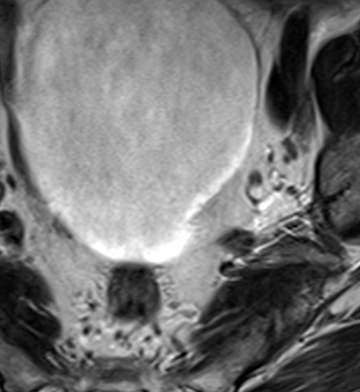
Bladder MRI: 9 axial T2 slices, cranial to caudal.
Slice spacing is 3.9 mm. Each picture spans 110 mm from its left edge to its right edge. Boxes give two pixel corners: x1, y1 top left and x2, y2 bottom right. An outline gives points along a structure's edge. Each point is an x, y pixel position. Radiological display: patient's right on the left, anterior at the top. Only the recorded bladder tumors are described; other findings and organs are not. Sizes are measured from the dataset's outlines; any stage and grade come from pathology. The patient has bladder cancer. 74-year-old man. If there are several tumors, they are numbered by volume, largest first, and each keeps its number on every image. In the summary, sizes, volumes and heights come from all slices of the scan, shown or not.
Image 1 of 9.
This image lies above the recorded tumor.
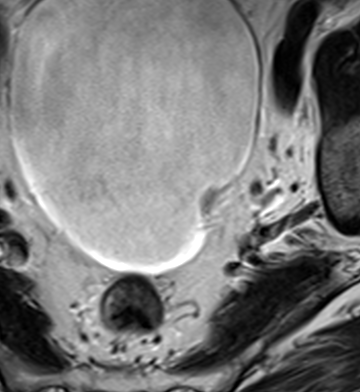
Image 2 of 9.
A tumor to the patient's left of the midline measures 11 x 5 mm in this plane. It is larger on other slices. Position: tumor box x1=199 y1=184 x2=218 y2=216.
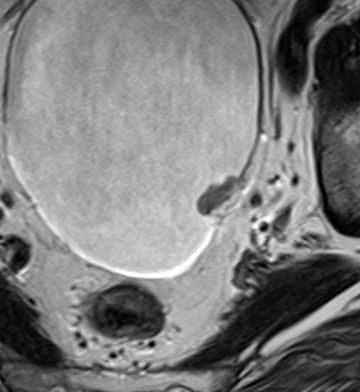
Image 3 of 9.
There is a tumor to the patient's left of the midline, 17 x 8 mm on this image. Position: tumor box x1=197 y1=174 x2=239 y2=214.
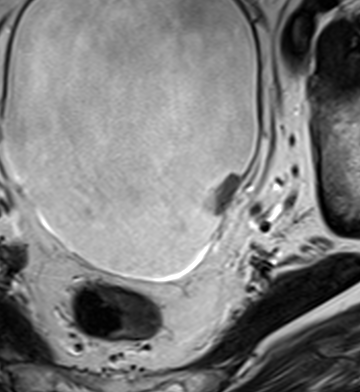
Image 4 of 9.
There is a tumor to the patient's left of the midline, 15 x 8 mm on this image. Its largest section is on another slice. Position: tumor box x1=213 y1=170 x2=243 y2=214.
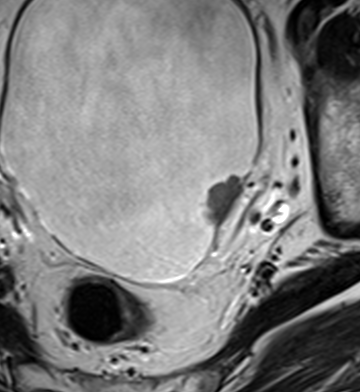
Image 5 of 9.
There is a tumor to the patient's left of the midline, 18 x 10 mm on this image. Position: tumor box x1=199 y1=172 x2=241 y2=227.
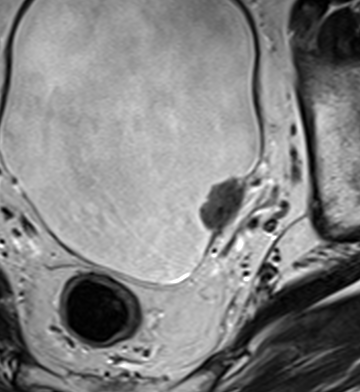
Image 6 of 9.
A tumor is seen to the patient's left of the midline; it measures 19 x 12 mm on this slice. Position: tumor box x1=199 y1=176 x2=243 y2=231.
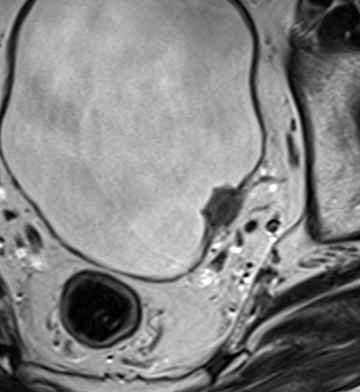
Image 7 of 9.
A tumor to the patient's left of the midline measures 20 x 10 mm in this plane. Position: tumor box x1=201 y1=184 x2=239 y2=241.
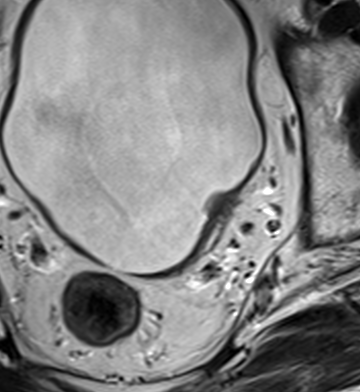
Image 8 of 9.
There is a tumor to the patient's left of the midline, 10 x 5 mm on this image. Its largest section is on another slice. Position: tumor box x1=201 y1=189 x2=227 y2=216.
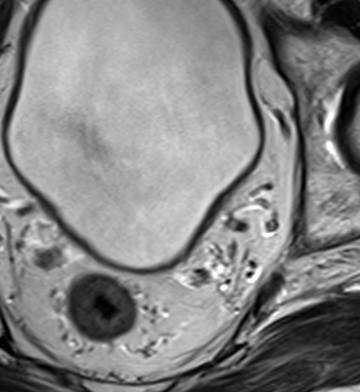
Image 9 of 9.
The slice passes just below the recorded tumor.
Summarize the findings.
A single bladder tumor is recorded. The tumor: 19 x 12 x 27 mm to the patient's left of the midline, about 2 mL; largest cross-section at or near image 6. Pathology recorded a high-grade, muscle-invasive tumor (pT3).